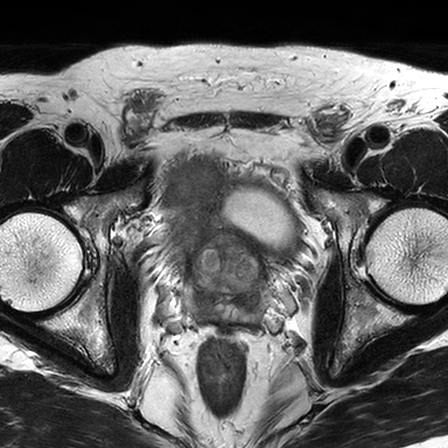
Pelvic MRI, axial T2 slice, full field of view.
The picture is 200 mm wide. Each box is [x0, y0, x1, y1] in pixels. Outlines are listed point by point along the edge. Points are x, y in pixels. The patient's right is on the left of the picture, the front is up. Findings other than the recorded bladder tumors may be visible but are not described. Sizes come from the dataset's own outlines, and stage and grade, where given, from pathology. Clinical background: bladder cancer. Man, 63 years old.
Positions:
- Bladder tumor: box [165, 154, 235, 253]
A bladder tumor measures 47 x 30 mm in this plane.
Pathology: muscle-invasive bladder cancer, pT3, high grade.